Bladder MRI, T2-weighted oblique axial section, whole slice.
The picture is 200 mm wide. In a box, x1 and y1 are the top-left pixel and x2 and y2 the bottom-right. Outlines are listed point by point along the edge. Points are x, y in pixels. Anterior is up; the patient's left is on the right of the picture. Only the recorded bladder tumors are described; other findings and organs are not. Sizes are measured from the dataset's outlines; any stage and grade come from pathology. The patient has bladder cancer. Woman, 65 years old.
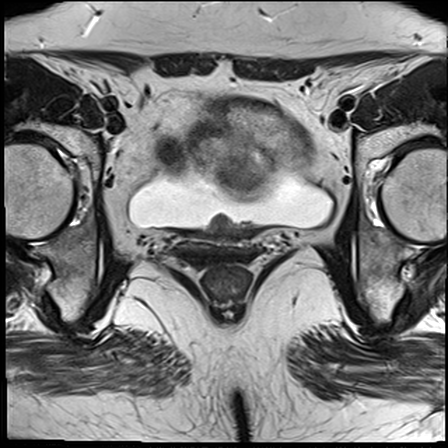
Findings: A bladder mass measures 22 x 10 mm in this plane.
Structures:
- Bladder mass: outline 219,212 226,213 235,223 240,223 245,219 254,220 254,226 248,226 237,231 210,230 206,224 212,216
Recorded pathology: non-muscle-invasive, T1.